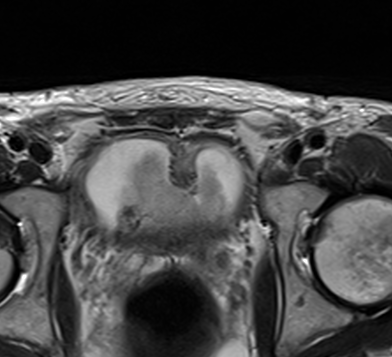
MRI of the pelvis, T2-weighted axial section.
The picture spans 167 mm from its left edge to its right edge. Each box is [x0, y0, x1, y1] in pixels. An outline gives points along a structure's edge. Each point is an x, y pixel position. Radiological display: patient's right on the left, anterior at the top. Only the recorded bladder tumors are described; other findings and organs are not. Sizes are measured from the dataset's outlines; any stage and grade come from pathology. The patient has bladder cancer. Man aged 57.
A mass measures 58 x 52 mm in this plane.
The mass is seen at box [116, 132, 232, 233].
Pathology recorded a low-grade, muscle-invasive tumor (pT2).